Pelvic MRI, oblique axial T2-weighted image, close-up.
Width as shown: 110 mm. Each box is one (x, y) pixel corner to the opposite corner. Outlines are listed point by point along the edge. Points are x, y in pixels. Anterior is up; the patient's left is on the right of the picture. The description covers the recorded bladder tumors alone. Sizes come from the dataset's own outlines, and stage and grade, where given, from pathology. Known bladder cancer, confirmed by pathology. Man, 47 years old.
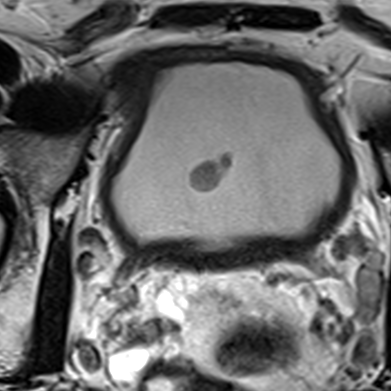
A tumor measures 1.6 x 0.9 cm in this plane.
Structures:
- Tumor: box (187, 151) to (233, 193)
On pathology this was non-muscle-invasive (Ta, non-invasive papillary carcinoma) and low grade.